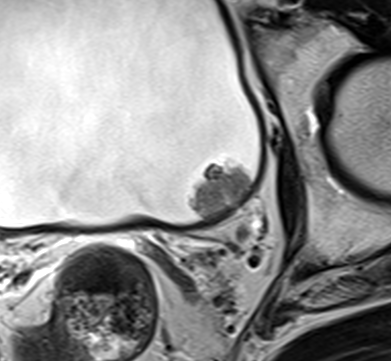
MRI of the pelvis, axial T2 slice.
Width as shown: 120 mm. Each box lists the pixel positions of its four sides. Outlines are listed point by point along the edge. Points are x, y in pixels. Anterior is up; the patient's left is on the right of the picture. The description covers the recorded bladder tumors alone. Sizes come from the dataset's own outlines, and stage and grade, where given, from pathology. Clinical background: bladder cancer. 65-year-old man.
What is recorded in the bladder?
There is a bladder tumor to the patient's left of the midline, 22 x 15 mm on this image.
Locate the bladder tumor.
Outline (225, 162) (242, 166) (252, 182) (235, 203) (203, 219) (190, 209) (197, 182) (209, 164).
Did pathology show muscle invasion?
Pathology: non-muscle-invasive bladder cancer, pT1, high grade.